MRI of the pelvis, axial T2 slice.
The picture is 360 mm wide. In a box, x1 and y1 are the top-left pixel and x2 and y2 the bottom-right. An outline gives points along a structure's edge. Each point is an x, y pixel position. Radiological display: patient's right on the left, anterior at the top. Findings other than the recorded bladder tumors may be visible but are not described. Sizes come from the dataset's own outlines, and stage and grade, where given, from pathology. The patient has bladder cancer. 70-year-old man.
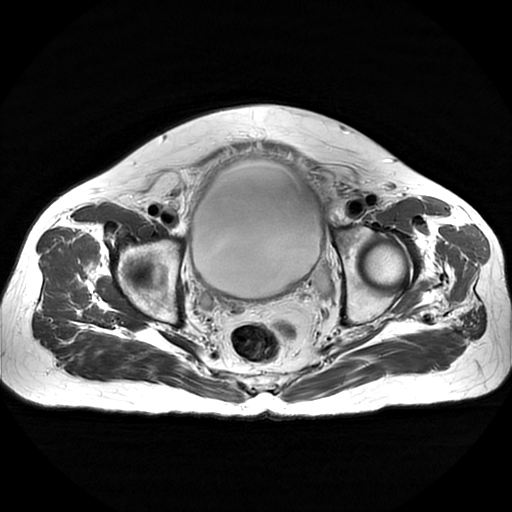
A mass on the patient's left measures 11 x 5 mm in this plane. It is larger on other slices.
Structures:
- Mass: outline 300,281 294,289 291,289 288,287 286,287 287,285 289,285 291,283 298,283